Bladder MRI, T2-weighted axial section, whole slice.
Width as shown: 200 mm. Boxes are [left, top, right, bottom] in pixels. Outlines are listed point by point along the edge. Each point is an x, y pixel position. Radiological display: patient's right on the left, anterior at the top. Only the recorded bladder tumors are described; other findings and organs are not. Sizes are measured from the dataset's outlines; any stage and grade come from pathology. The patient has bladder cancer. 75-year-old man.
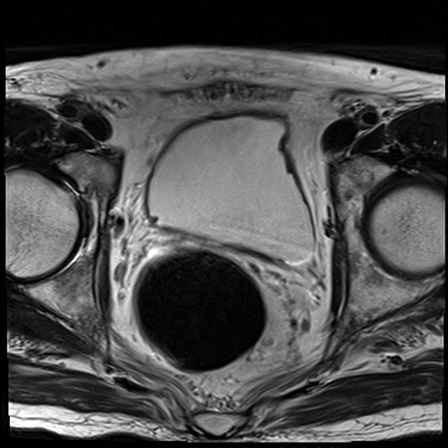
A mass to the patient's right of the midline measures 4 x 4 mm in this plane. Its largest section is on another slice.
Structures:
- Mass: box [150, 216, 159, 223]